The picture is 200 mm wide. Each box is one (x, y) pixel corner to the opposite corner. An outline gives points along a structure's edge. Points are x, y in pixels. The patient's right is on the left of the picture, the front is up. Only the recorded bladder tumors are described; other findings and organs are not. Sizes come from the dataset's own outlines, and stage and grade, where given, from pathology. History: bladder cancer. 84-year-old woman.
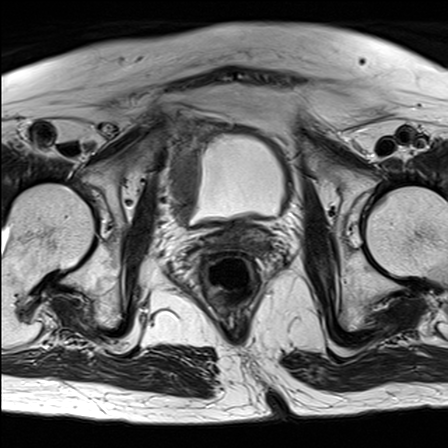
MRI of the bladder, axial T2-weighted image.
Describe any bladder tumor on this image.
A tumor on the patient's right measures 31 x 16 mm in this plane.
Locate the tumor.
Box (174, 148) to (201, 215).
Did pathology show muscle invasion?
On pathology this was muscle-invasive (T3, invading perivesical tissue) and high grade.